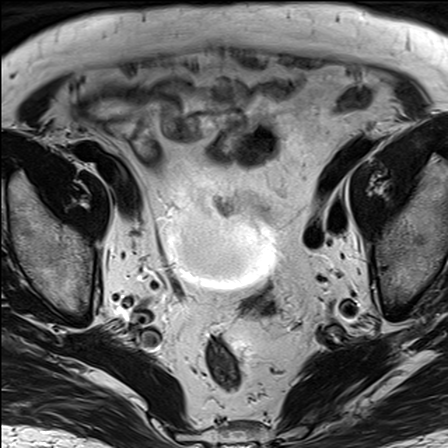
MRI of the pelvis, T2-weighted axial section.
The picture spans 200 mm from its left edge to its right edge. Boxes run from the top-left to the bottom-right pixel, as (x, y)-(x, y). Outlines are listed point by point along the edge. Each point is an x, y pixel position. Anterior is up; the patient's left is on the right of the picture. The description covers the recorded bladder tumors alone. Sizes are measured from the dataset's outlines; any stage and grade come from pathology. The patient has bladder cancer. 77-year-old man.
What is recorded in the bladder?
A bladder mass is seen; it measures 13 x 9 mm on this slice.
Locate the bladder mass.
Box (211, 195)-(233, 219).
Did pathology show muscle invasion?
Pathology result: pTa, non-invasive papillary carcinoma; high grade.